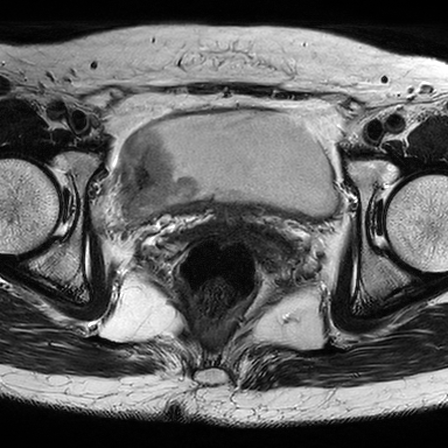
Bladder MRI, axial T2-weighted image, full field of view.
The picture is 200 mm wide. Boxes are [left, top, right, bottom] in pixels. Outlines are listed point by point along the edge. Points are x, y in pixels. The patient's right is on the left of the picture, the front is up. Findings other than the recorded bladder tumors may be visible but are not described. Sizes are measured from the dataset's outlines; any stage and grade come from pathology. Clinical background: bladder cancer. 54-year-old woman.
A mass on the patient's right measures 43 x 40 mm in this plane.
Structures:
- Mass: box [119, 131, 199, 222]
Pathology recorded a high-grade, muscle-invasive tumor (pT2).